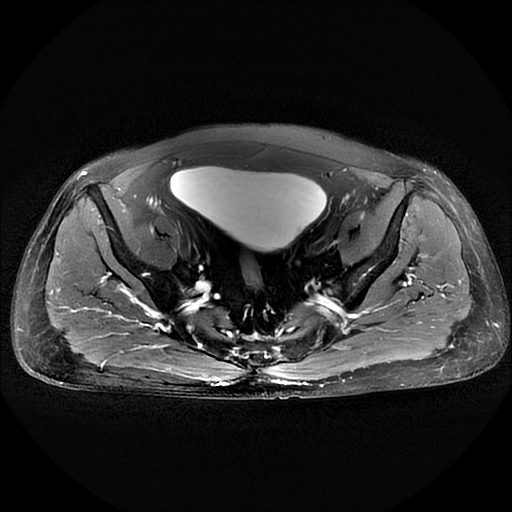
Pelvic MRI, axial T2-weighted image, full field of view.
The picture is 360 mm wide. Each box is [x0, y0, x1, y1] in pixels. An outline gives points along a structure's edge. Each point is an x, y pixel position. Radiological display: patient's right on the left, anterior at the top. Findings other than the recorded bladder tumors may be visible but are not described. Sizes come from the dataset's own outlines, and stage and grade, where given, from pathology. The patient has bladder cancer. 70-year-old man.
A bladder tumor is seen on the patient's left; it measures 9 x 5 mm on this slice. It is larger on other slices.
The bladder tumor occupies box [294, 227, 303, 236].